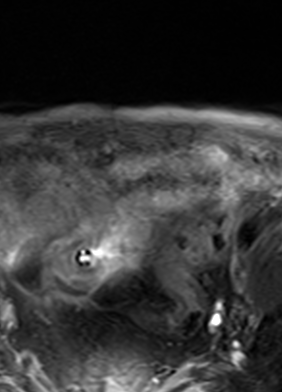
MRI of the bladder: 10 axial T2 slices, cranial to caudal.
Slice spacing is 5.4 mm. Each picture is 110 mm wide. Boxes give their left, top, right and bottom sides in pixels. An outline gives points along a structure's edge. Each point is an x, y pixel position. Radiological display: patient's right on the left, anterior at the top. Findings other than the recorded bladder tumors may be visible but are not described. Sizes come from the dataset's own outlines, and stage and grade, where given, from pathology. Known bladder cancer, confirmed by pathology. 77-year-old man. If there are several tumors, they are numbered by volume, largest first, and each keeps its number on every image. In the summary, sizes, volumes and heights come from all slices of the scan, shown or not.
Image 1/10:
This image lies above the recorded tumor.
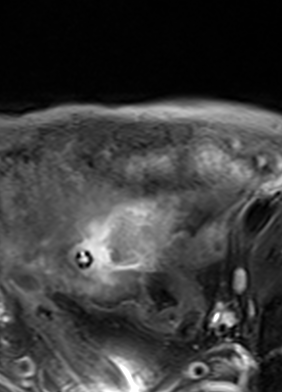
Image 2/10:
A bladder tumor to the patient's left of the midline measures 34 x 24 mm in this plane. It is larger on other slices. Position: bladder tumor box left=106, top=202, right=180, bottom=265.
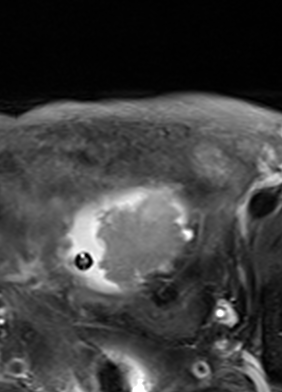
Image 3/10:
A bladder tumor measures 42 x 35 mm in this plane. Position: bladder tumor box left=96, top=191, right=184, bottom=284.
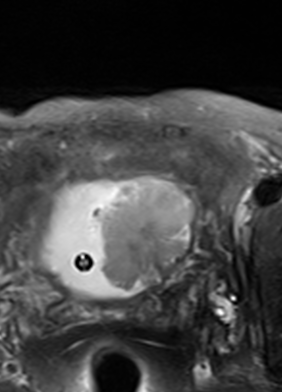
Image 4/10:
A bladder tumor is seen to the patient's left of the midline; it measures 47 x 38 mm on this slice. Position: bladder tumor box left=98, top=177, right=190, bottom=286.
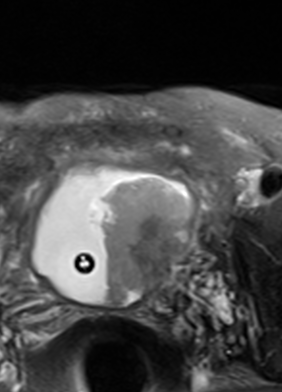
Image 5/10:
A bladder tumor on the patient's left measures 52 x 40 mm in this plane. Position: bladder tumor box left=100, top=177, right=192, bottom=304.
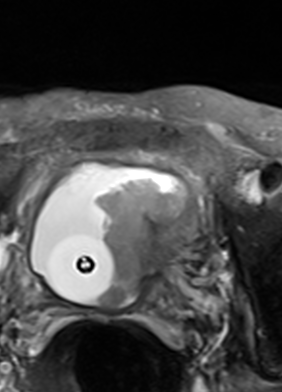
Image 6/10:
A bladder tumor measures 59 x 35 mm in this plane. Position: bladder tumor box left=96, top=177, right=186, bottom=307.
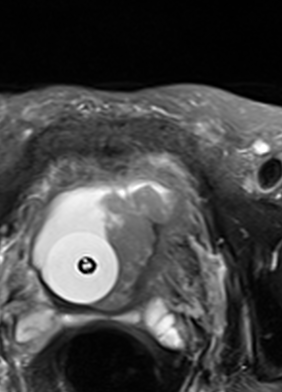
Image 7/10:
A bladder tumor measures 59 x 35 mm in this plane. Position: bladder tumor box left=96, top=179, right=186, bottom=307.
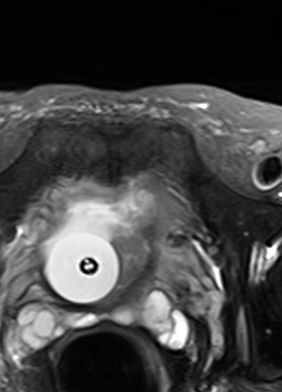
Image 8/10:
A bladder tumor is seen; it measures 48 x 20 mm on this slice. Its largest section is on another slice. Position: bladder tumor box left=102, top=191, right=163, bottom=307.
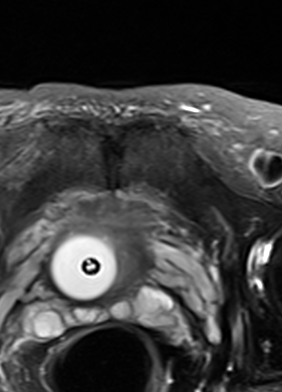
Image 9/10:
A bladder tumor measures 29 x 15 mm in this plane. Its largest section is on another slice. Position: bladder tumor box left=112, top=222, right=145, bottom=296.
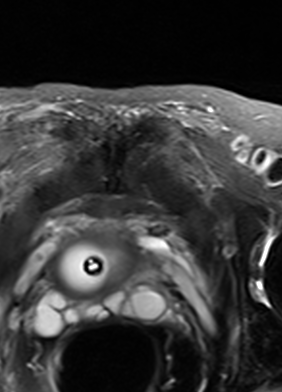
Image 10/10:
This image lies below the recorded tumor.
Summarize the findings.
- A single bladder tumor is recorded.
- The tumor: 52 x 40 x 43 mm on the patient's left, about 37 mL; largest cross-section at or near image 5.
- Pathology recorded a high-grade, muscle-invasive tumor (pT4).